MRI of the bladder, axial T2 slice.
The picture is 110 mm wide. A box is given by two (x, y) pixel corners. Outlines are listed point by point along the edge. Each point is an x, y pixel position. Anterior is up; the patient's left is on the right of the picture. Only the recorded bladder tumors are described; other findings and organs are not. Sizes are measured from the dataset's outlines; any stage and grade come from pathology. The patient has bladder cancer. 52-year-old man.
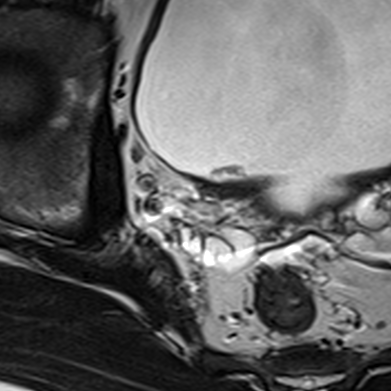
A bladder tumor to the patient's right of the midline measures 11 x 5 mm in this plane. It is larger on other slices.
The bladder tumor occupies box (207, 165)-(244, 177).